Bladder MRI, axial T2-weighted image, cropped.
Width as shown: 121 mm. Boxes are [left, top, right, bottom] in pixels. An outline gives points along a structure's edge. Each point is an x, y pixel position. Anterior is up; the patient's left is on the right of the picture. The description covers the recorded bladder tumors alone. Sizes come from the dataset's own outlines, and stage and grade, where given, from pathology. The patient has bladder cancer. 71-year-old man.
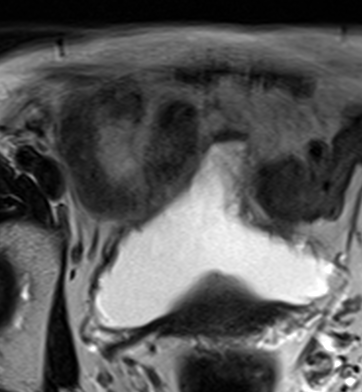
There are two recorded tumor areas on this image, sized in this plane. Area 1: 8 x 3 mm on the patient's right, largest section on another slice. Area 2: 4 x 3 mm on the patient's right.
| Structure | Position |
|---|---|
| tumor area 1 | outline 116,254 118,258 110,267 110,271 104,271 104,267 |
| tumor area 2 | box [133, 226, 142, 233] |